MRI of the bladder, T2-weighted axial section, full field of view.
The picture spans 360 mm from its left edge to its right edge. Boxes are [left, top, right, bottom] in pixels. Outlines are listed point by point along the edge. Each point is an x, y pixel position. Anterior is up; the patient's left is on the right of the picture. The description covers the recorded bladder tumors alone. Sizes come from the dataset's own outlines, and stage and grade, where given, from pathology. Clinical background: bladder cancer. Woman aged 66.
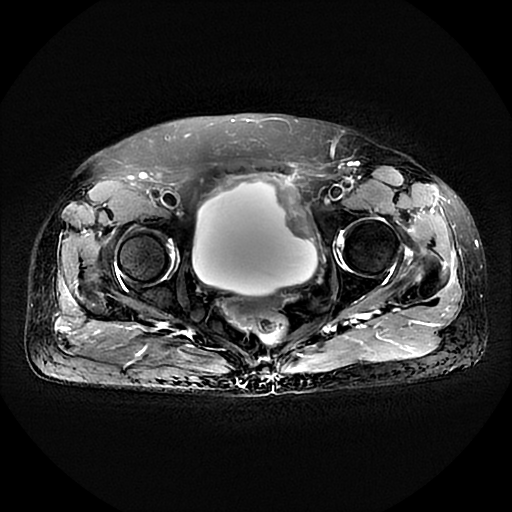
A tumor on the patient's left measures 5.2 x 2.5 cm in this plane.
[{"name": "tumor", "at": "outline 272,179 299,190 299,199 307,209 316,237 295,236 283,226 287,214 278,203 276,184"}]
Pathology recorded a high-grade, muscle-invasive tumor (pT2).